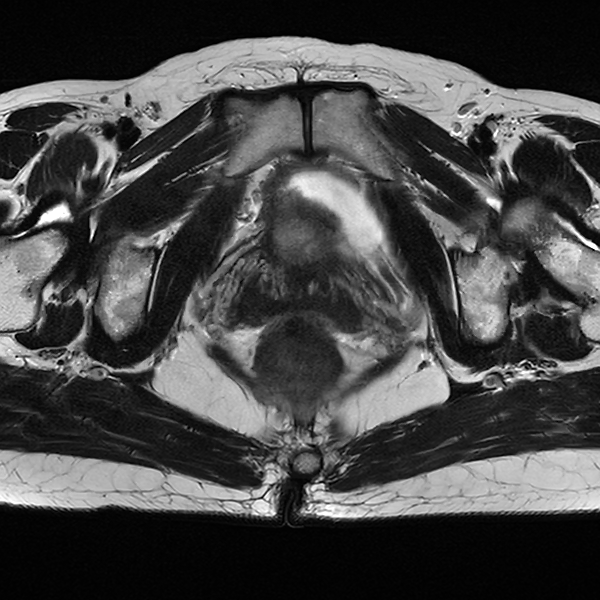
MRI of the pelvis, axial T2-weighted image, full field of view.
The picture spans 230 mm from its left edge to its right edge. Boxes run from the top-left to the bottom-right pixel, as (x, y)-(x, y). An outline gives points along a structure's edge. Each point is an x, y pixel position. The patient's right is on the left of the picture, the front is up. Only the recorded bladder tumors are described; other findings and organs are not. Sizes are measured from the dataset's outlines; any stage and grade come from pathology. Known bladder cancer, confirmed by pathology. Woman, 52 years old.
A bladder tumor is seen; it measures 33 x 20 mm on this slice. It is larger on other slices.
The bladder tumor lies at outline (291, 184) (298, 186) (303, 215) (325, 233) (320, 245) (321, 260) (315, 264) (283, 258) (272, 243) (273, 193).